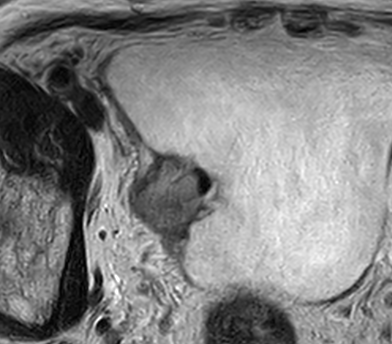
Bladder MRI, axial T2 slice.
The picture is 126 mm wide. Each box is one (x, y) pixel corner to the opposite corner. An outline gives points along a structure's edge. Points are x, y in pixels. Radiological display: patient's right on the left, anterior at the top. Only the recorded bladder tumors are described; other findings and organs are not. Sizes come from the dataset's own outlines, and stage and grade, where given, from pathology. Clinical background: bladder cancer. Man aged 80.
The bladder mass is seen at box (126, 152) to (214, 260).
A bladder mass on the patient's right measures 36 x 29 mm in this plane.
Pathology: muscle-invasive bladder cancer, pT3, high grade.